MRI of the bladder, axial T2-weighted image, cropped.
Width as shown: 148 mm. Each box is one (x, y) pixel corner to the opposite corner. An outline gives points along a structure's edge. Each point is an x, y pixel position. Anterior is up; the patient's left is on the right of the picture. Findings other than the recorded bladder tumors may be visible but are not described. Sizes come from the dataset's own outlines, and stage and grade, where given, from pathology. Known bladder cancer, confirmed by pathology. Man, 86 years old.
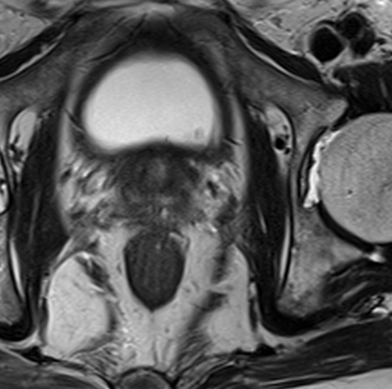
There is a bladder tumor on the patient's left, 5 x 4 mm on this image. This slice lies below its largest section.
Bladder tumor: box (193, 127) to (203, 137).